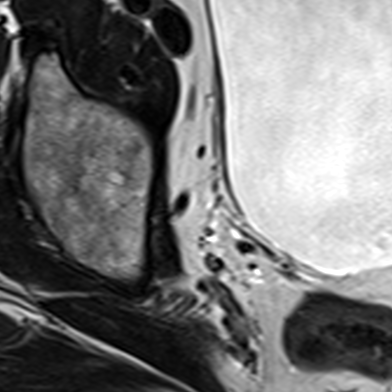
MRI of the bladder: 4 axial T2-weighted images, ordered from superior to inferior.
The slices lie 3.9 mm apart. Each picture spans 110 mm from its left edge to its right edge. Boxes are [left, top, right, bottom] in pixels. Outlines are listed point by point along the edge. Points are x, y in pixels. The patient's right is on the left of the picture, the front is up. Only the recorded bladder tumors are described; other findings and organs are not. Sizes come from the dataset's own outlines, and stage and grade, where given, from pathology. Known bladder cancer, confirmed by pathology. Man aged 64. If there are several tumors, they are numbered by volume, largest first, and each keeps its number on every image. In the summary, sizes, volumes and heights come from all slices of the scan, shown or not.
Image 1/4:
This image lies above the recorded tumor.
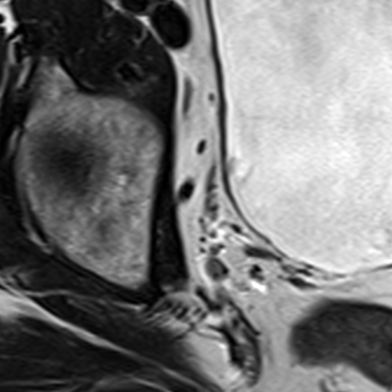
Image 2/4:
A tumor is seen on the patient's right; it measures 6 x 4 mm on this slice. It is larger on other slices. Position: tumor box [227, 157, 238, 177].
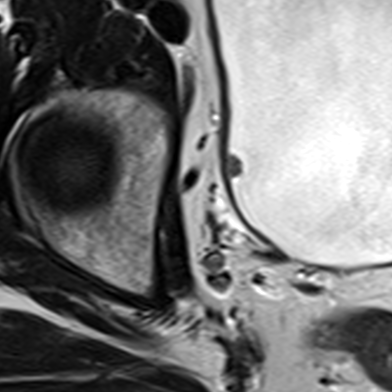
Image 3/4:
There is a tumor on the patient's right, 8 x 7 mm on this image. Position: tumor box [225, 154, 242, 179].
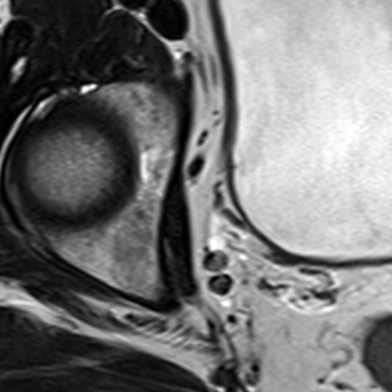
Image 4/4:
This image lies below the recorded tumor.
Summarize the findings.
- A single bladder tumor is recorded.
- The tumor: 8 x 7 mm on the patient's right; largest cross-section at or near image 3.
- On pathology this was non-muscle-invasive (T1, invading subepithelial connective tissue) and high grade.